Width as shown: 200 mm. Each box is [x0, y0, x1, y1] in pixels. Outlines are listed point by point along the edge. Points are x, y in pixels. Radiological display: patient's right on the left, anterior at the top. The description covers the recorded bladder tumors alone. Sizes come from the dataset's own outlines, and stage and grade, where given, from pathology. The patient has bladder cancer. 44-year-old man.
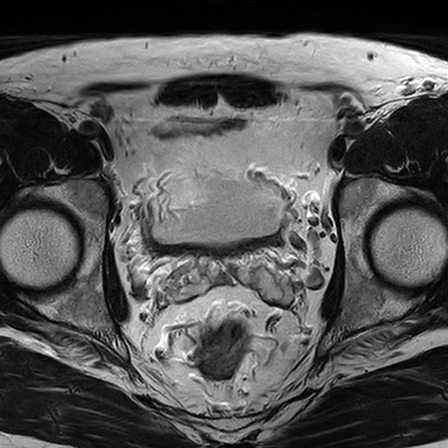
Bladder MRI, axial T2-weighted image, whole slice.
Mass: box [265, 203, 279, 217].
There is a mass on the patient's left, 8 x 7 mm on this image. This slice lies above its largest section.